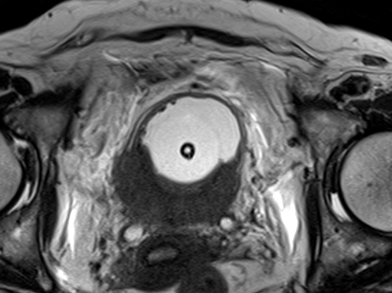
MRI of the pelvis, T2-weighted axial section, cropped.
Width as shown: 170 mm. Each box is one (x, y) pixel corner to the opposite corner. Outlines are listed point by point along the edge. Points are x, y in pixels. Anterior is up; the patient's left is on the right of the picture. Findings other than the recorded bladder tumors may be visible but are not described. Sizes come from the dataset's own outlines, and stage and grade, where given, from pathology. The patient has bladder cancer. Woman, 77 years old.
There is a tumor, 60 x 45 mm on this image.
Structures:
- Tumor: box (109, 141) to (244, 229)
Pathology: muscle-invasive bladder cancer, pT4, high grade.